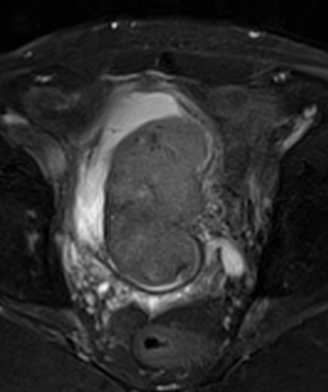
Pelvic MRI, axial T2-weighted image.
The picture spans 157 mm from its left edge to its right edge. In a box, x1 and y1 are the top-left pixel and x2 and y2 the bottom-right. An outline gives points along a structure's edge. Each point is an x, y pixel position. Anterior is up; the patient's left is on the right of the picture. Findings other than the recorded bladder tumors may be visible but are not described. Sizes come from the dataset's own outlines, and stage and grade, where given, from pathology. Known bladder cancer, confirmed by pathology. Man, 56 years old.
There is a mass, 8.2 x 5.3 cm on this image.
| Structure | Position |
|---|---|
| mass | outline 149,119 176,119 196,132 208,132 208,162 201,171 199,258 191,265 191,278 176,278 174,285 149,285 132,273 122,273 110,260 102,241 102,176 117,152 |
On pathology this was muscle-invasive (T2, invading muscle) and high grade.